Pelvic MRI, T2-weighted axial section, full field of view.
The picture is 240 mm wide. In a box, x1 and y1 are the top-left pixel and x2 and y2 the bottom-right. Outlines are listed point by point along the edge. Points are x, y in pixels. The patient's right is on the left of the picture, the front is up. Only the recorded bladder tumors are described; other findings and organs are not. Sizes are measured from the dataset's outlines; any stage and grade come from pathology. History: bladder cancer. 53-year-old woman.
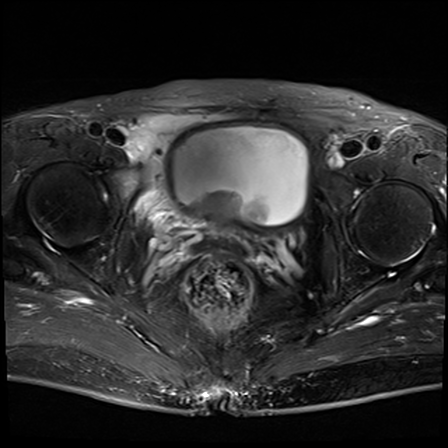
A tumor is seen; it measures 44 x 20 mm on this slice.
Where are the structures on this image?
The tumor is seen at outline 219,189 234,191 247,202 254,198 262,198 268,200 269,202 269,209 266,214 268,219 265,221 248,221 240,217 228,220 212,220 188,210 188,203 192,199 209,191.
Pathology recorded a high-grade, muscle-invasive tumor (pT2).